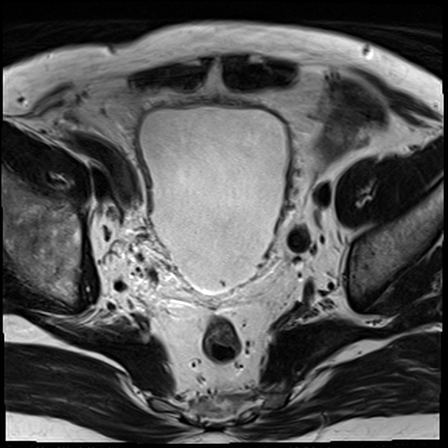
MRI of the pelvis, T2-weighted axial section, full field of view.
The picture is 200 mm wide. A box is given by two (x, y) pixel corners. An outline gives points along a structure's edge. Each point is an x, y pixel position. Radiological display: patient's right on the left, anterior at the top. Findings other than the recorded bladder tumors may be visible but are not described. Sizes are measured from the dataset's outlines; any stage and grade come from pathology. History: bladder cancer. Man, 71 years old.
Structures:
- Bladder mass: box (220, 279)-(226, 286)
There is a bladder mass, 5 x 3 mm on this image. This slice lies above its largest section.